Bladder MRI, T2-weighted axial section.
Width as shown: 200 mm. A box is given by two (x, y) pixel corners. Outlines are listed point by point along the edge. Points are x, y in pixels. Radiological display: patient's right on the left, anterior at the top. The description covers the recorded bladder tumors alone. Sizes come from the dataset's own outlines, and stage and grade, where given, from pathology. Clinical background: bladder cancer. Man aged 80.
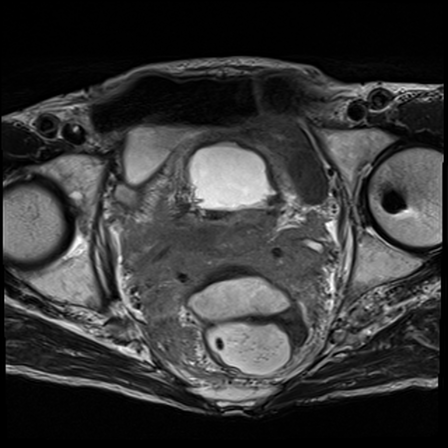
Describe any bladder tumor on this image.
A bladder tumor is seen; it measures 99 x 77 mm on this slice.
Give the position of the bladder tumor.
Outline (167, 195) (178, 196) (185, 207) (203, 210) (275, 207) (283, 216) (318, 213) (340, 244) (325, 308) (312, 308) (282, 284) (242, 268) (221, 268) (198, 283) (182, 303) (196, 339) (198, 361) (178, 366) (156, 353) (136, 324) (125, 293) (121, 241) (125, 228).
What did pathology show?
Pathology recorded a high-grade, muscle-invasive tumor (pT4).